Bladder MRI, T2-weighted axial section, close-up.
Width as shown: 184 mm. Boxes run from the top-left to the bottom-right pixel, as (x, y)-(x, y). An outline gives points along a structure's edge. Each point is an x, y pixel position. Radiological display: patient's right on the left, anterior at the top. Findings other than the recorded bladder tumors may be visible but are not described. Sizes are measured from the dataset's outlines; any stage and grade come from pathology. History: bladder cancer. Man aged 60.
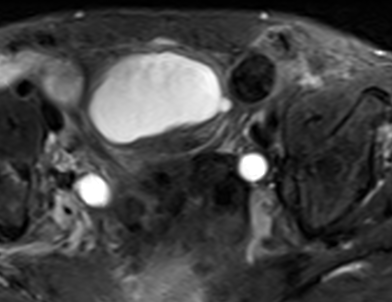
A bladder mass measures 62 x 18 mm in this plane. Its largest section is on another slice.
The bladder mass is seen at outline (210, 115) (222, 115) (224, 119) (208, 143) (201, 150) (189, 154) (164, 154) (161, 157) (145, 157) (136, 161) (119, 161) (108, 154) (98, 145) (96, 138) (112, 143) (140, 140) (152, 133) (182, 129) (191, 122) (205, 122).